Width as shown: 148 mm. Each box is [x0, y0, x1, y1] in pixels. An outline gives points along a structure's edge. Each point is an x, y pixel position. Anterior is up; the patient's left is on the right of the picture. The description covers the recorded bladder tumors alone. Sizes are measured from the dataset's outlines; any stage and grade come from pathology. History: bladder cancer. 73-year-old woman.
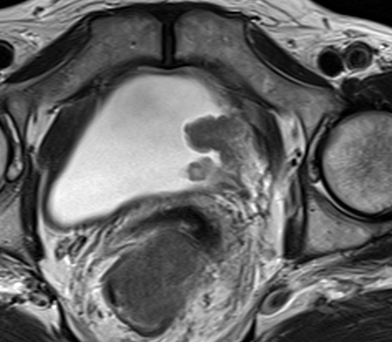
MRI of the bladder, axial T2 slice, magnified view.
Two tumor areas are recorded; sizes are in this plane. Area 1: 26 x 23 mm to the patient's left of the midline. Area 2: 15 x 10 mm, largest section on another slice.
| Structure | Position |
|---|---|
| tumor area 1 | box [183, 113, 245, 170] |
| tumor area 2 | box [179, 156, 217, 182] |
Pathology, the same for each: non-muscle-invasive, pTa, high grade.